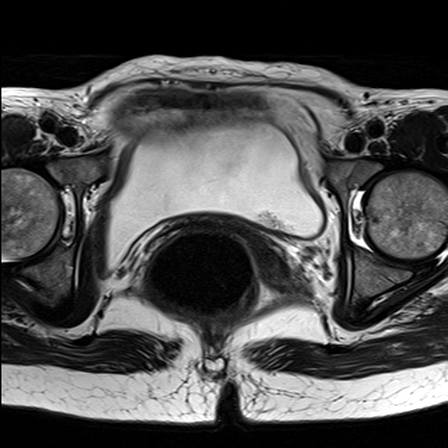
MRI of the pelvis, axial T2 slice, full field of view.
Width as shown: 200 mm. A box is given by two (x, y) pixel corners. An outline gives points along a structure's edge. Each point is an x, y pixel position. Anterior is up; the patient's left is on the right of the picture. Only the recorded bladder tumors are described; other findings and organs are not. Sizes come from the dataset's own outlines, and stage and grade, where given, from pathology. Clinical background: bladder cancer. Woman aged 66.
Findings: A mass is seen to the patient's left of the midline; it measures 2.1 x 0.8 cm on this slice.
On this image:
- Mass: outline (265, 209) (269, 209) (279, 219) (291, 224) (296, 233) (287, 233) (256, 221) (254, 216)
On pathology this was non-muscle-invasive (Ta, non-invasive papillary carcinoma) and low grade.